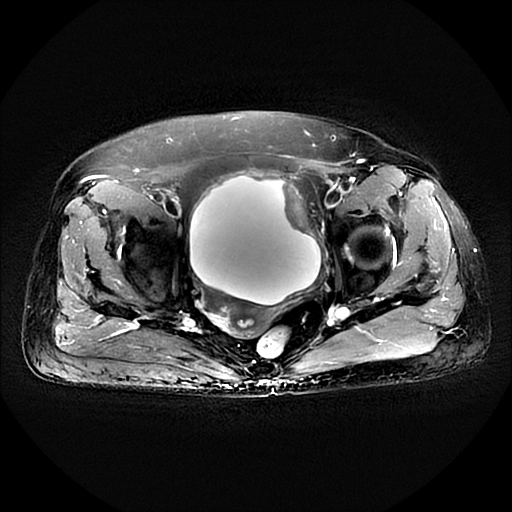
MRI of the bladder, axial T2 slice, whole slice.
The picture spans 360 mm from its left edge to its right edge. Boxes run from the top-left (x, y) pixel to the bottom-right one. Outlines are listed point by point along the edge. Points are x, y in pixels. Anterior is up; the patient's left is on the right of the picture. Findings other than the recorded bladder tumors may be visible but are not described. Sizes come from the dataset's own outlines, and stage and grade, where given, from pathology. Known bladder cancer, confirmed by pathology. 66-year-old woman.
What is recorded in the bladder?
There is a tumor on the patient's left, 48 x 20 mm on this image.
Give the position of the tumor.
Outline 280,182 288,182 293,185 299,195 306,199 306,220 315,239 304,236 290,225 284,213 285,198.
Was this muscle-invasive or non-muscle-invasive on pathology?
On pathology this was muscle-invasive (T2, invading muscle) and high grade.